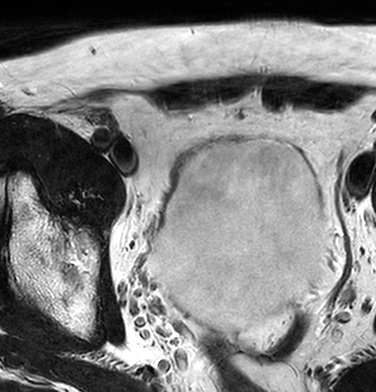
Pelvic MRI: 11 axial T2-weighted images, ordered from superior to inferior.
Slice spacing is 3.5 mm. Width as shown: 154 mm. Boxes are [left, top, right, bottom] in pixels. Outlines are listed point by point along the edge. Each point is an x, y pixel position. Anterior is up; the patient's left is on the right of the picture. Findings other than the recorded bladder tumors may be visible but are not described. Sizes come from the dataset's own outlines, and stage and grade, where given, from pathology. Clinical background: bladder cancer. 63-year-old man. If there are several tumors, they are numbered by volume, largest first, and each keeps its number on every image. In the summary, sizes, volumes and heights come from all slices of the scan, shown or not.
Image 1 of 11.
The slice passes just above the recorded tumor.
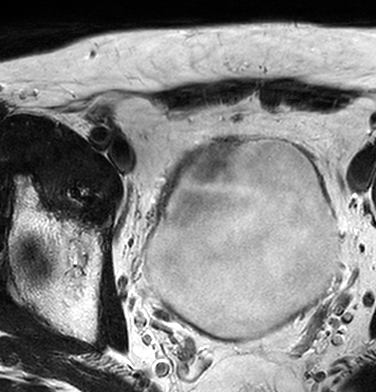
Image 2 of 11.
There is a bladder tumor, 31 x 17 mm on this image. It is larger on other slices. Position: bladder tumor box [174, 136, 241, 183].
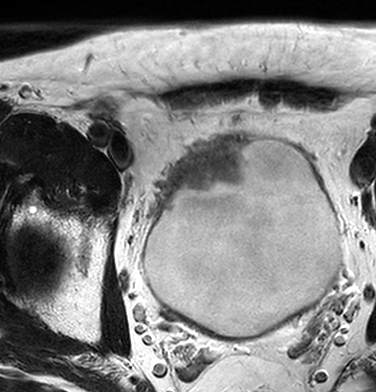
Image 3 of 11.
A bladder tumor is seen to the patient's right of the midline; it measures 50 x 27 mm on this slice. Position: bladder tumor box [153, 133, 248, 214].
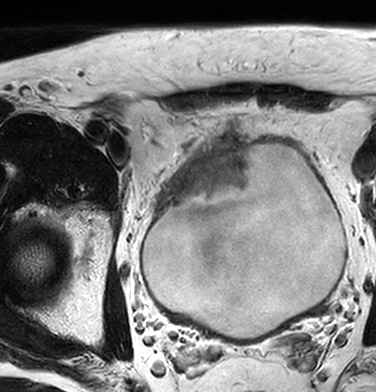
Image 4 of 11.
A bladder tumor is seen on the patient's right; it measures 53 x 29 mm on this slice. Position: bladder tumor outline 228,120 235,121 248,137 244,167 249,184 246,188 226,186 218,197 207,197 204,192 188,204 168,205 154,220 151,201 158,186 172,177 177,165 193,149 214,137.
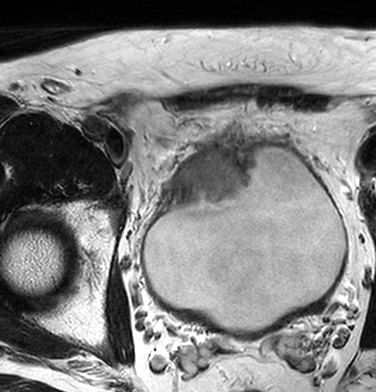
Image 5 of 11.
A bladder tumor measures 48 x 28 mm in this plane. Position: bladder tumor box [158, 121, 256, 209].
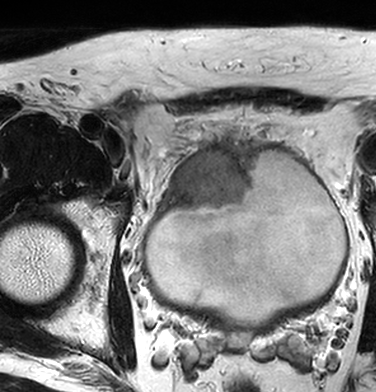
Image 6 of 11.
There is a bladder tumor, 55 x 30 mm on this image. Position: bladder tumor box [150, 135, 260, 221].
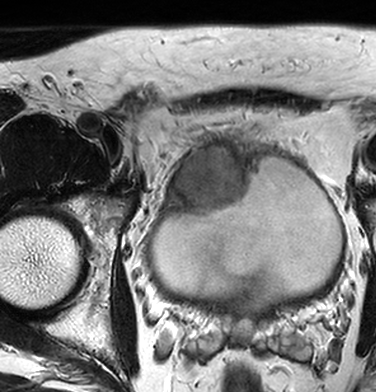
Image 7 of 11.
A bladder tumor is seen; it measures 55 x 30 mm on this slice. Position: bladder tumor box [158, 133, 272, 215].
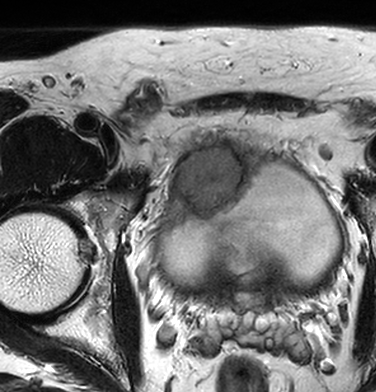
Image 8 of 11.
There is a bladder tumor, 60 x 31 mm on this image. Position: bladder tumor box [155, 135, 277, 234].
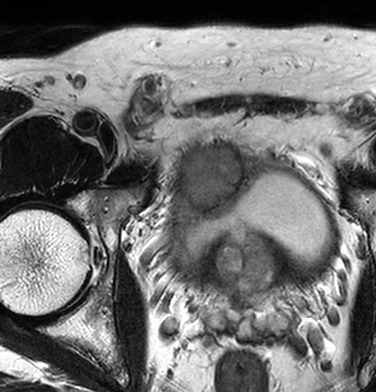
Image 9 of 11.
A bladder tumor is seen; it measures 53 x 32 mm on this slice. Position: bladder tumor box [167, 140, 271, 238].
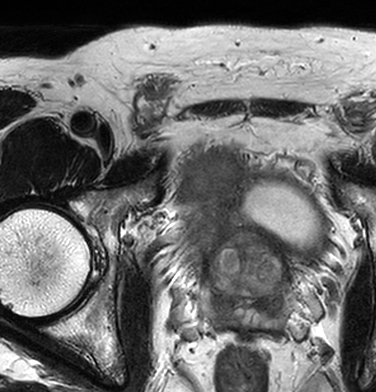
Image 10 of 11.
There is a bladder tumor, 47 x 30 mm on this image. Position: bladder tumor box [179, 145, 256, 253].
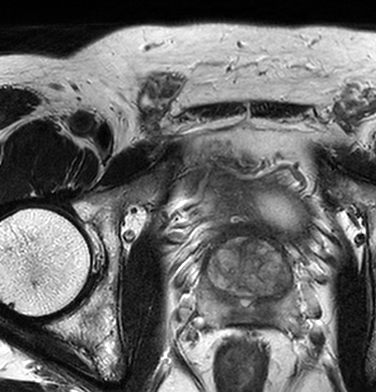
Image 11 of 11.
This image lies below the recorded tumor.
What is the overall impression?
- There is one recorded bladder tumor.
- The tumor: 60 x 31 x 32 mm, about 27 mL; largest cross-section at or near image 8.
- On pathology this was muscle-invasive (T3, invading perivesical tissue) and high grade.